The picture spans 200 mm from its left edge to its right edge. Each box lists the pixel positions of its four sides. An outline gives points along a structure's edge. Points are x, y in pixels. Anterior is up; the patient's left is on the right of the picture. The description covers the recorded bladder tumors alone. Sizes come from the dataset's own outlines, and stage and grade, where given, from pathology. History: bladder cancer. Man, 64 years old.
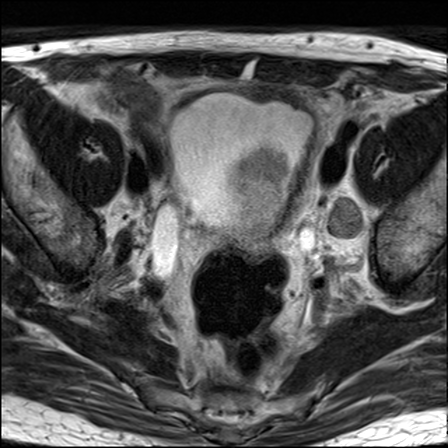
MRI of the bladder, axial T2-weighted image.
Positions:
- Mass: outline (251, 147) (280, 150) (291, 167) (283, 179) (284, 203) (279, 227) (266, 241) (244, 245) (235, 227) (228, 172) (234, 161)
There is a mass, 46 x 30 mm on this image. Its largest section is on another slice.